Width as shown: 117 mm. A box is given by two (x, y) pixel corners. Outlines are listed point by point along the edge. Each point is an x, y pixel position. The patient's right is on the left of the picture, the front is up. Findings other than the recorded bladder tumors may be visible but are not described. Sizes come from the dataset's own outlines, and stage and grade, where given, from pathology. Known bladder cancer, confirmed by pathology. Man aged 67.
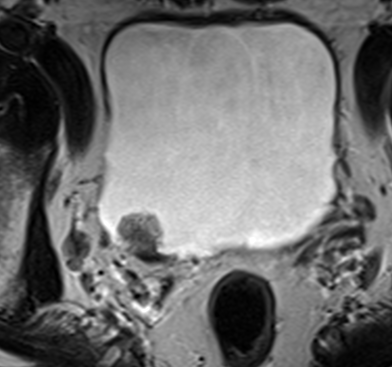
Bladder MRI, axial T2-weighted image.
There is a bladder mass on the patient's right, 17 x 15 mm on this image.
The bladder mass is seen at box (115, 211)-(162, 256).
Pathology result: pTa, non-invasive papillary carcinoma; low grade.